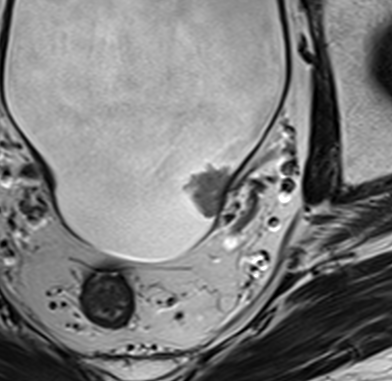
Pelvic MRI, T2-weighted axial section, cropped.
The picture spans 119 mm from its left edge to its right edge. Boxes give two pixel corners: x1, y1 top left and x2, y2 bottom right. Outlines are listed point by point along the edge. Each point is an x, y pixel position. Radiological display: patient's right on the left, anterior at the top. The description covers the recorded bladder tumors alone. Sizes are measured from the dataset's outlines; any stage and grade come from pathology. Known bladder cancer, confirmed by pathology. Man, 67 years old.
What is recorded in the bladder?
A bladder mass on the patient's left measures 1.7 x 1.3 cm in this plane.
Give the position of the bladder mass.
Box x1=184 y1=163 x2=230 y2=216.
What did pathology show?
On pathology this was non-muscle-invasive (Ta, non-invasive papillary carcinoma) and low grade.